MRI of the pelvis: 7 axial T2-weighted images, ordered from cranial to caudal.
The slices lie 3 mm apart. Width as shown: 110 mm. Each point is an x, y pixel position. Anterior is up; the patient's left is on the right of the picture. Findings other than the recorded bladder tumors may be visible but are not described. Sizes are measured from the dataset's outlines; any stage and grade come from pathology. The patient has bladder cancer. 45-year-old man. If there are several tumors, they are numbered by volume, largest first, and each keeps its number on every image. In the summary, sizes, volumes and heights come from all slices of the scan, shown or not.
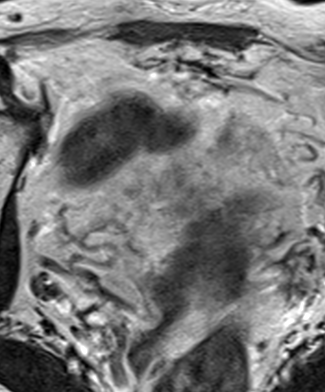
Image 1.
This image lies above the recorded tumor.
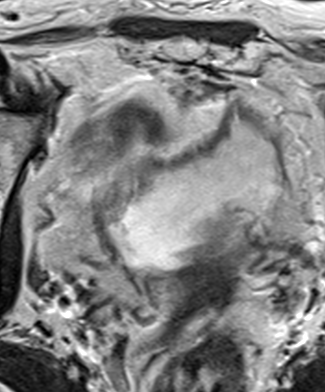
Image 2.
A mass on the patient's right measures 2.6 x 1.2 cm in this plane. Position: mass (135, 180).
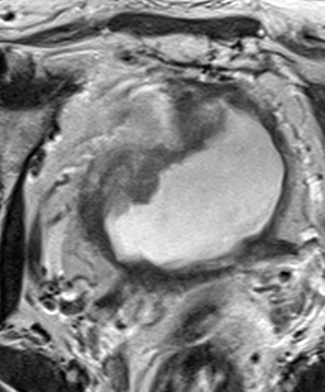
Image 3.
There is a mass on the patient's right, 2.6 x 1.6 cm on this image. Position: mass (135, 180).
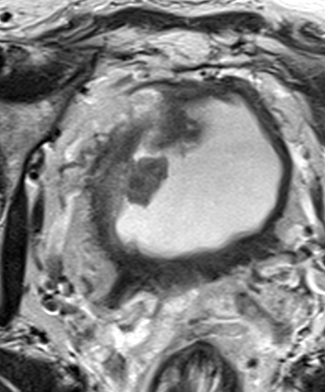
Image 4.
A mass is seen on the patient's right; it measures 2.9 x 1.7 cm on this slice. Position: mass (137, 182).
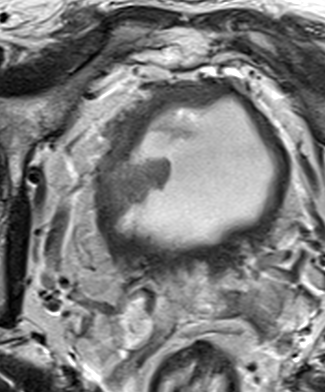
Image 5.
A mass on the patient's right measures 3.1 x 1.7 cm in this plane. Position: mass (130, 183).
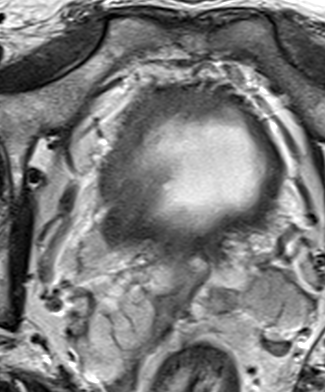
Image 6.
There is a mass, 2.2 x 1.3 cm on this image. Position: mass (135, 183).
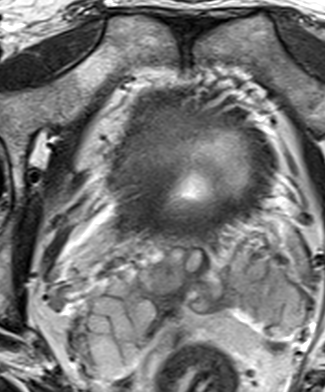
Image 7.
The slice passes just below the recorded tumor.
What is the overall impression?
- A single bladder tumor is recorded.
- The tumor: 3.1 x 1.7 x 1.5 cm to the patient's right of the midline, about 4 mL; largest cross-section at or near image 5.
- Pathology recorded a low-grade, non-muscle-invasive tumor (pT1).